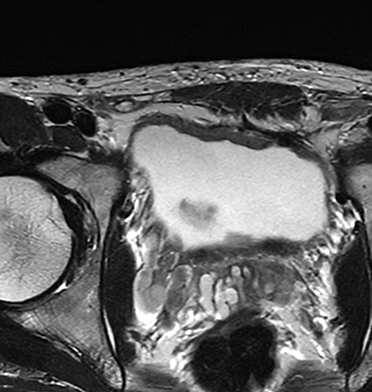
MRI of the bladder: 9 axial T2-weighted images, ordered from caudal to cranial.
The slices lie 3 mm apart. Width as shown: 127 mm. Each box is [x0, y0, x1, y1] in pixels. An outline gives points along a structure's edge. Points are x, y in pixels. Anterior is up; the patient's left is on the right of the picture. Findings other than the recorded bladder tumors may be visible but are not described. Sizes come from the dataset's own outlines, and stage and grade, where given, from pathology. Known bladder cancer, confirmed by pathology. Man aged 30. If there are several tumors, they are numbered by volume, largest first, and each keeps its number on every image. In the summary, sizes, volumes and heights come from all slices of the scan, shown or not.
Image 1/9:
This image lies below the recorded tumor.
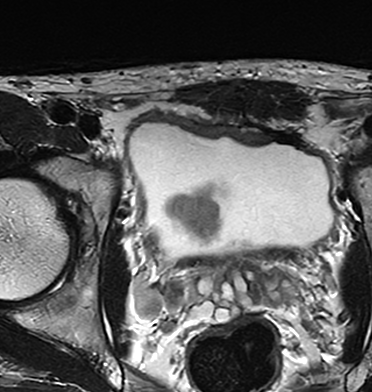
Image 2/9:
A bladder tumor measures 2.1 x 1.4 cm in this plane. It is larger on other slices. Position: bladder tumor box [164, 192, 220, 242].
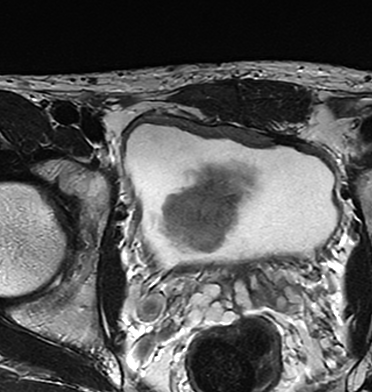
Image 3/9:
A bladder tumor measures 2.6 x 2.4 cm in this plane. Position: bladder tumor box [159, 185, 231, 252].
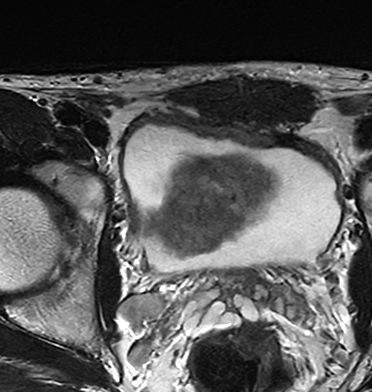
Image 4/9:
A bladder tumor is seen to the patient's right of the midline; it measures 3.1 x 2.5 cm on this slice. Position: bladder tumor box [143, 185, 232, 257].
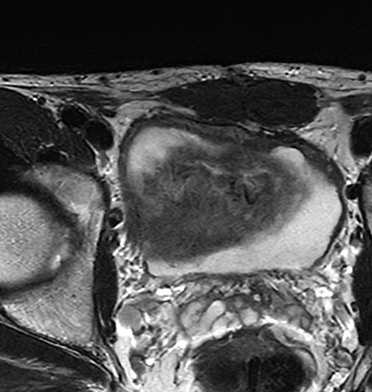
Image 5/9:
A bladder tumor to the patient's right of the midline measures 3.4 x 2.8 cm in this plane. Position: bladder tumor box [145, 172, 236, 261].
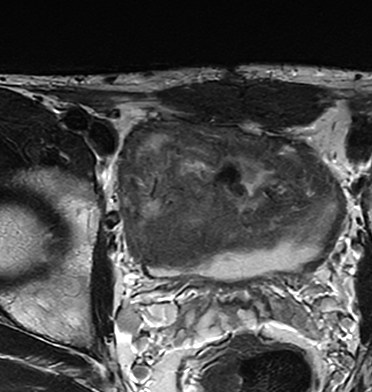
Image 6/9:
A bladder tumor is seen on the patient's right; it measures 3.4 x 2.8 cm on this slice. Position: bladder tumor box [145, 172, 236, 261].
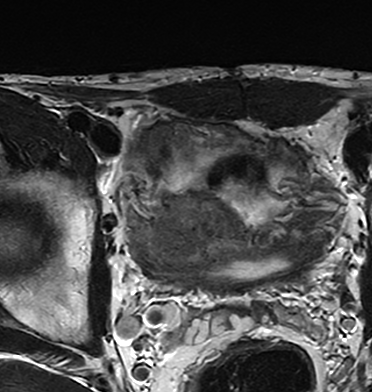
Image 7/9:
A bladder tumor is seen on the patient's right; it measures 4.1 x 2.8 cm on this slice. Position: bladder tumor box [126, 192, 245, 271].
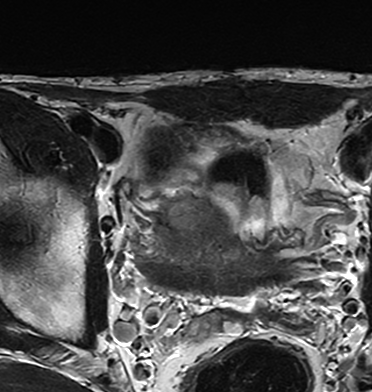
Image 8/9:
A bladder tumor is seen to the patient's right of the midline; it measures 2.6 x 2.4 cm on this slice. Position: bladder tumor box [154, 190, 226, 260].
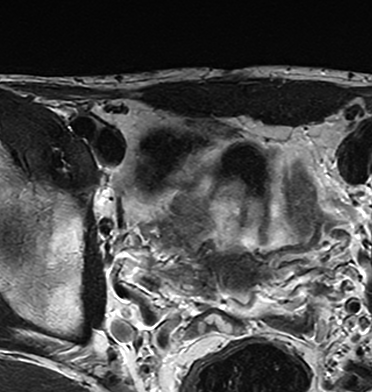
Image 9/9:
This image lies above the recorded tumor.
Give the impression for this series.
There is one recorded bladder tumor. The tumor: 4.1 x 2.8 x 2.1 cm to the patient's right of the midline, about 11 mL; largest cross-section at or near image 7. On pathology this was muscle-invasive (T3, invading perivesical tissue) and high grade.